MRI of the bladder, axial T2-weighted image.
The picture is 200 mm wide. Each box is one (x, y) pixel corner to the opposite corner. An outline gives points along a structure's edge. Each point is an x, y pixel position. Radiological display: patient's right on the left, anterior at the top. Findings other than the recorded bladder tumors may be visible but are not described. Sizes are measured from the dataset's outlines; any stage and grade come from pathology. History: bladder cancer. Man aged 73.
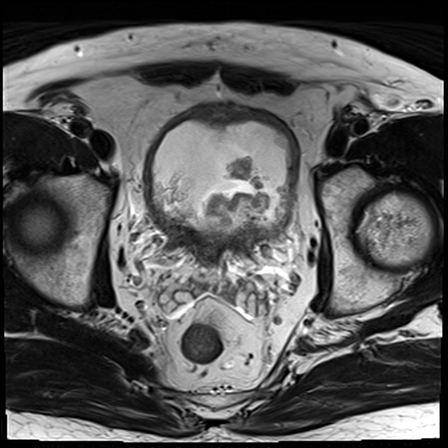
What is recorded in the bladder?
Two tumor areas are recorded; sizes are in this plane. Area 1: 41 x 25 mm. Area 2: 22 x 15 mm.
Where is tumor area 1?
Outline 286,182 289,207 287,214 277,224 259,227 247,221 235,231 224,231 213,227 213,223 221,221 220,219 203,217 202,203 212,192 228,195 263,192 269,198 269,206 262,213 272,220 280,195 276,186.
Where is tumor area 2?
Outline 238,156 249,156 252,158 252,167 258,167 258,174 270,178 261,179 266,184 261,189 248,188 238,177 223,177 226,174 224,165.
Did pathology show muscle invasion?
On pathology this was non-muscle-invasive (T1, invading subepithelial connective tissue) and high grade.